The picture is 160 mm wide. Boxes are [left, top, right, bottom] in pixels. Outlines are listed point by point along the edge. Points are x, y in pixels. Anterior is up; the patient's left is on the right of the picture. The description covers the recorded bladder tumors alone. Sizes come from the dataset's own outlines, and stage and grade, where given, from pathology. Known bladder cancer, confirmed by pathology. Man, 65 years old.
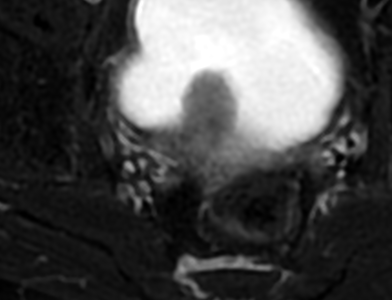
Pelvic MRI, axial T2 slice, magnified view.
A mass measures 5.6 x 4.7 cm in this plane.
[{"name": "mass", "at": "outline 201,72 227,81 241,135 254,146 279,152 276,168 221,186 199,186 196,165 148,135 148,126 185,115 185,88"}]
Recorded pathology: muscle-invasive, T2.